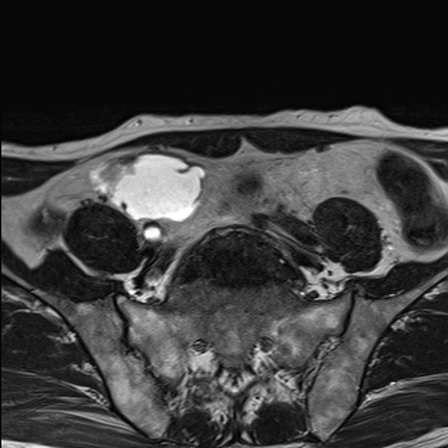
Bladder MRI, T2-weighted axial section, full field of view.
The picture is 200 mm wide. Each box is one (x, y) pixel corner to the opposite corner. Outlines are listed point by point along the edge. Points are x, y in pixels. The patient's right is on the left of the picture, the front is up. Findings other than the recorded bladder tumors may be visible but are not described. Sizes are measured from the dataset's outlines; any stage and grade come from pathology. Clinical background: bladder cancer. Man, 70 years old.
A bladder mass is seen on the patient's right; it measures 18 x 10 mm on this slice.
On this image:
- Bladder mass: outline 111,164 133,165 133,168 122,174 114,182 112,195 109,196 108,184 104,179 102,174
On pathology this was non-muscle-invasive (Ta, non-invasive papillary carcinoma) and high grade.